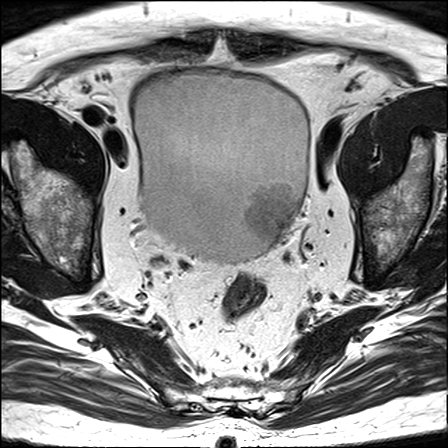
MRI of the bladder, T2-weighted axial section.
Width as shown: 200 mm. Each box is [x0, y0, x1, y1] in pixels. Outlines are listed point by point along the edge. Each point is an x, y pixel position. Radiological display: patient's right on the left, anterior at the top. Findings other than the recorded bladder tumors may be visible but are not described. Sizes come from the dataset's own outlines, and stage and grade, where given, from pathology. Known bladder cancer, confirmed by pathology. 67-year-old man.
A mass to the patient's left of the midline measures 28 x 23 mm in this plane.
The mass occupies outline 265,184 289,184 298,200 296,210 275,240 261,238 245,220 248,195.
Pathology recorded a high-grade, non-muscle-invasive tumor (pTa).